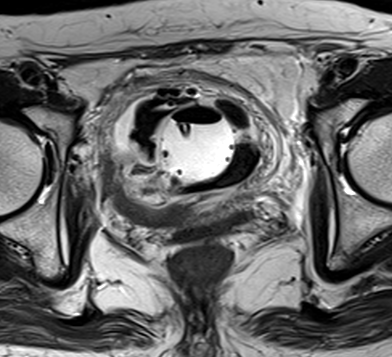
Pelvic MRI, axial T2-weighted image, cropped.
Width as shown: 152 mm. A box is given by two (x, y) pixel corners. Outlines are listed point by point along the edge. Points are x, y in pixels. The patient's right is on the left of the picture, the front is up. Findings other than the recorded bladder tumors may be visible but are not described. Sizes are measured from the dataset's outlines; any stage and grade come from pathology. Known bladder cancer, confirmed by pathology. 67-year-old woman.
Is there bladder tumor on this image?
There is a bladder mass on the patient's right, 4.5 x 2.1 cm on this image. It is larger on other slices.
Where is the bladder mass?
Outline (106, 143) (127, 180) (131, 196) (145, 200) (159, 208) (166, 206) (172, 200) (196, 204) (193, 219) (179, 225) (143, 224) (129, 219) (102, 198) (98, 153).